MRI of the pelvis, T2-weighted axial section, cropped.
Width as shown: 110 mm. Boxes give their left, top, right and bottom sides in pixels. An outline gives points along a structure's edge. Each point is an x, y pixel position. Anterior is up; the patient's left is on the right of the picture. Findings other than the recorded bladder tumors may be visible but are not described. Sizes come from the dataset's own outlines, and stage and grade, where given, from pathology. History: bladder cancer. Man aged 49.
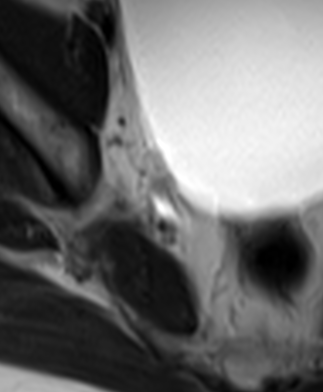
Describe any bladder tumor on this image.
A mass is seen on the patient's right; it measures 17 x 5 mm on this slice. It is larger on other slices.
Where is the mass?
Outline (154, 147) (161, 147) (164, 151) (168, 168) (175, 181) (175, 188) (168, 181) (161, 164) (154, 158) (151, 151).